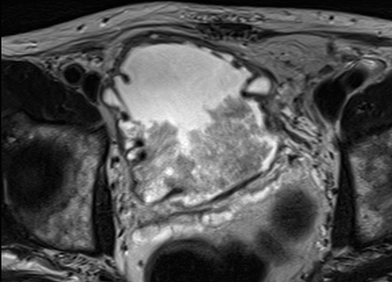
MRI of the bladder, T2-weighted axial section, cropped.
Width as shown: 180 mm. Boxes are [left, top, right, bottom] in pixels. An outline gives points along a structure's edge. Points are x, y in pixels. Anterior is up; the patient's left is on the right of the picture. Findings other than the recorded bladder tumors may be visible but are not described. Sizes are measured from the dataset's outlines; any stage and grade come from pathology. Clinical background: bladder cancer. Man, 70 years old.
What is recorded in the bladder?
A bladder mass is seen; it measures 69 x 55 mm on this slice.
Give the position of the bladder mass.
Box [125, 92, 272, 204].
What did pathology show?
Pathology: non-muscle-invasive bladder cancer, pTa, high grade.